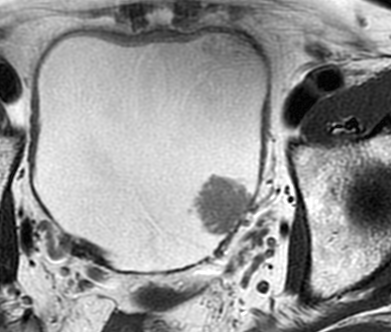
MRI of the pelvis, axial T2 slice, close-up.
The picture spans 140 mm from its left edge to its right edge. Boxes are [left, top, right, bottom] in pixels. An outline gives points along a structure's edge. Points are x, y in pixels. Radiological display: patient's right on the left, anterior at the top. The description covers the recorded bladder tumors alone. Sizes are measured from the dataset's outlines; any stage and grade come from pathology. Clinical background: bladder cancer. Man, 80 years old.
The bladder tumor lies at outline 208,173 231,177 254,195 224,235 210,233 194,212 195,193.
There is a bladder tumor on the patient's left, 23 x 23 mm on this image.
Pathology result: pTa, non-invasive papillary carcinoma; low grade.